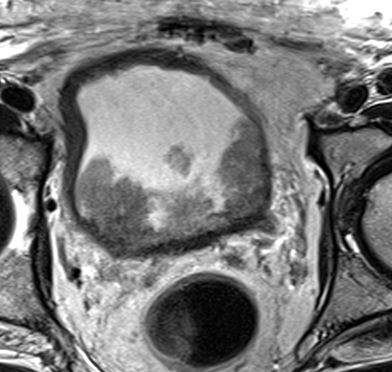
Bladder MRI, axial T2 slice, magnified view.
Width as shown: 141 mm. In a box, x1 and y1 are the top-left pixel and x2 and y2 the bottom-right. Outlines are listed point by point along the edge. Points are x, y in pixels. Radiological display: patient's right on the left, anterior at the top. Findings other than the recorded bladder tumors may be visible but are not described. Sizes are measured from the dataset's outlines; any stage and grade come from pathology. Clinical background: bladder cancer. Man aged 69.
Findings: Two tumor areas are recorded; sizes are in this plane. Area 1: 71 x 40 mm. Area 2: 13 x 11 mm.
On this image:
- Tumor area 1: outline 238,113 248,116 267,156 264,200 253,212 181,241 125,248 80,210 80,170 92,155 104,155 120,175 130,174 148,188 191,184 198,175 212,208 219,210 222,184 215,168 236,141
- Tumor area 2: outline 175,142 186,148 186,151 193,155 186,175 181,175 174,167 170,167 163,156 168,148
Recorded pathology: non-muscle-invasive, Ta.